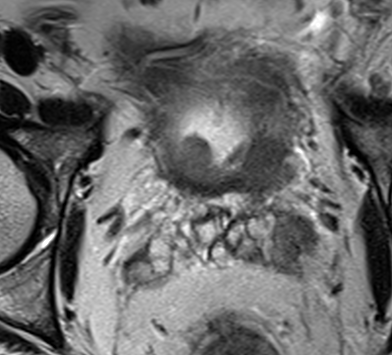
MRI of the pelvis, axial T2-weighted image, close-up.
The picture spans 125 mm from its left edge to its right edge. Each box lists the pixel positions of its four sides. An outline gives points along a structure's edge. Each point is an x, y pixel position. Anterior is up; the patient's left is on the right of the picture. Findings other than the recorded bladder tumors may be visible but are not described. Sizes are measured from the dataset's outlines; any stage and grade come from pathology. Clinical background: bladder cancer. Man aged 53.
Findings: A mass measures 21 x 15 mm in this plane.
Structures:
- Mass: outline (184, 131) (202, 131) (210, 139) (214, 163) (223, 171) (223, 178) (196, 182) (174, 167) (171, 147) (174, 137)
Recorded pathology: muscle-invasive, T2.